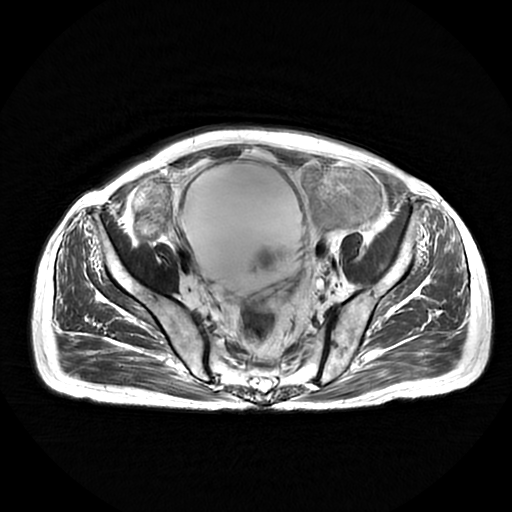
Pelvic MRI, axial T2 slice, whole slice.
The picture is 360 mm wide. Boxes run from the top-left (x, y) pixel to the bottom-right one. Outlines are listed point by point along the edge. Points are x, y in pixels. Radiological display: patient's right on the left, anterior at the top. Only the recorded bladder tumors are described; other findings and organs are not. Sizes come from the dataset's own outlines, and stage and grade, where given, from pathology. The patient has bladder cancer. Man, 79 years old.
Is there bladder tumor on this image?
There is a bladder mass, 30 x 22 mm on this image. Its largest section is on another slice.
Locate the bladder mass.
Box (249, 245) to (286, 273).